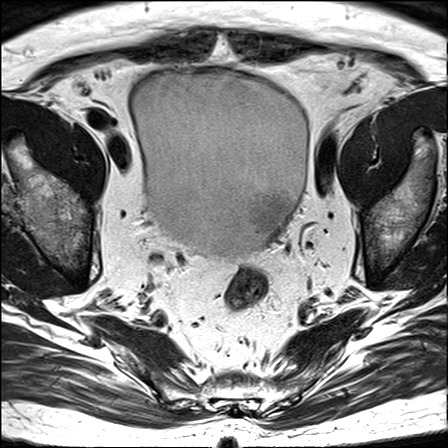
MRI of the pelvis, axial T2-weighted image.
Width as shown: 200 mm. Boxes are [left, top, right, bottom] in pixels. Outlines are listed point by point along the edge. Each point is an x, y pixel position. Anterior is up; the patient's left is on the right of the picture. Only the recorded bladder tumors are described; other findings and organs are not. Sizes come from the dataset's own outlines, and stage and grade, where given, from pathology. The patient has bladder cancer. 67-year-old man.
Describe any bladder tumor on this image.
There is a bladder tumor to the patient's left of the midline, 2.4 x 1.9 cm on this image.
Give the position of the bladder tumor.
Outline 273,191 284,191 296,200 296,205 280,224 268,233 258,233 255,231 255,226 247,219 249,198 259,192.
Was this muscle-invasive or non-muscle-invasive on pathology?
Recorded pathology: non-muscle-invasive, Ta.